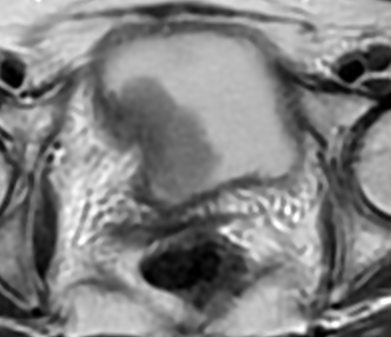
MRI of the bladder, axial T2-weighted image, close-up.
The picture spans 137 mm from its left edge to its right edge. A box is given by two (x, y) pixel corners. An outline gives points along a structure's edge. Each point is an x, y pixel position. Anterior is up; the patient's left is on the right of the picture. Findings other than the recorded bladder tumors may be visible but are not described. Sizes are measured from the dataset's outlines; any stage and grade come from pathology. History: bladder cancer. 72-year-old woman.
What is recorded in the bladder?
There is a bladder mass, 4.9 x 3.9 cm on this image.
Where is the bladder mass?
Box (92, 78)-(221, 207).
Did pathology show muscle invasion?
On pathology this was muscle-invasive (T2, invading muscle) and high grade.